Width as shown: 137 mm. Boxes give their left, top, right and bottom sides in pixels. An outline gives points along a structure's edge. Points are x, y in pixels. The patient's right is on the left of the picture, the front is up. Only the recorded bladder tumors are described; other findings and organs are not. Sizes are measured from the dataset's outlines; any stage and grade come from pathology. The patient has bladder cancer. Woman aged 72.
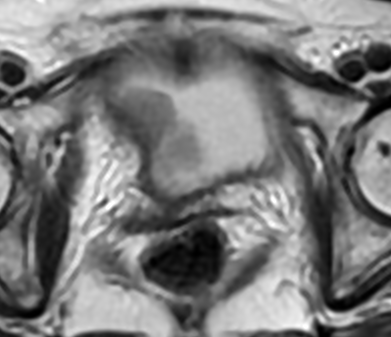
MRI of the bladder, T2-weighted axial section, close-up.
A tumor is seen; it measures 41 x 27 mm on this slice. This slice lies below its largest section.
The tumor is seen at box left=104, top=86, right=199, bottom=181.